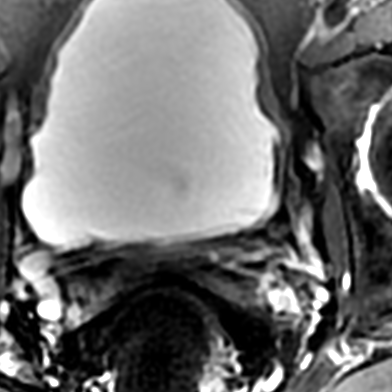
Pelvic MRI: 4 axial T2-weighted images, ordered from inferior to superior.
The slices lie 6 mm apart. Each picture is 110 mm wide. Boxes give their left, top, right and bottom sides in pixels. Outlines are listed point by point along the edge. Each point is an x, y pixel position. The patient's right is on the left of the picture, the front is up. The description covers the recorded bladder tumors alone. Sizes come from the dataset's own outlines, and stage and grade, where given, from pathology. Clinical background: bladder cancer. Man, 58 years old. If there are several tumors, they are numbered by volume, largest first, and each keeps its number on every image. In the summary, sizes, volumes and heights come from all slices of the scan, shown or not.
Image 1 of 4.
This image lies below the recorded tumor.
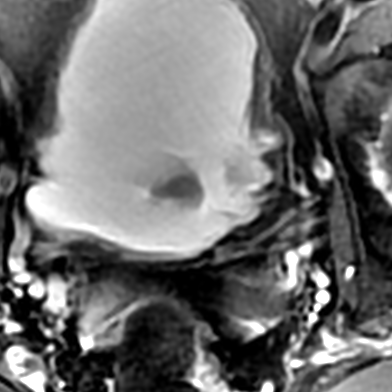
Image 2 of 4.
There is a mass, 1.8 x 1.4 cm on this image. Position: mass box left=145, top=163, right=209, bottom=212.
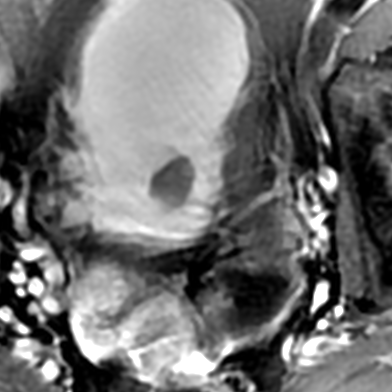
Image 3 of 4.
A mass measures 1.7 x 1.4 cm in this plane. Position: mass box left=145, top=155, right=194, bottom=209.
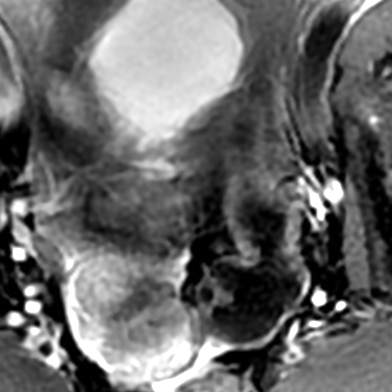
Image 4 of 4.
The slice passes just above the recorded tumor.
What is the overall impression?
- There is one recorded bladder tumor.
- The tumor: 1.7 x 1.4 x 1.2 cm; largest cross-section at or near image 3.
- Pathology result: pT2, invading muscle; high grade.